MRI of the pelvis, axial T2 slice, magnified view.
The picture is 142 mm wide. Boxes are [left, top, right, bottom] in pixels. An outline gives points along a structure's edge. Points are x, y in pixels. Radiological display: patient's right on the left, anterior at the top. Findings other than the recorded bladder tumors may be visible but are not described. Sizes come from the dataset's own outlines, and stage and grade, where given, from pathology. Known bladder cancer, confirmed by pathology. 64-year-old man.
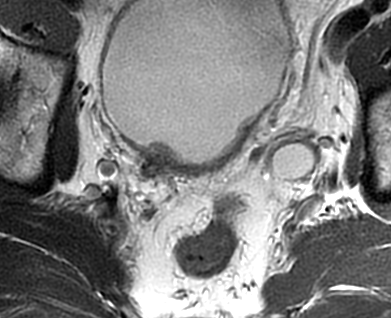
Two tumor areas are recorded; sizes are in this plane. Area 1: 15 x 12 mm on the patient's right. Area 2: 24 x 7 mm.
[{"name": "tumor area 1", "at": "outline 158,141 167,143 171,150 178,153 179,163 168,169 164,167 156,173 145,174 146,158 143,156 143,151"}, {"name": "tumor area 2", "at": "outline 256,114 260,116 251,125 240,145 223,159 211,159 214,153 222,151 226,146 239,124"}]
On pathology this was muscle-invasive (T2, invading muscle) and high grade.